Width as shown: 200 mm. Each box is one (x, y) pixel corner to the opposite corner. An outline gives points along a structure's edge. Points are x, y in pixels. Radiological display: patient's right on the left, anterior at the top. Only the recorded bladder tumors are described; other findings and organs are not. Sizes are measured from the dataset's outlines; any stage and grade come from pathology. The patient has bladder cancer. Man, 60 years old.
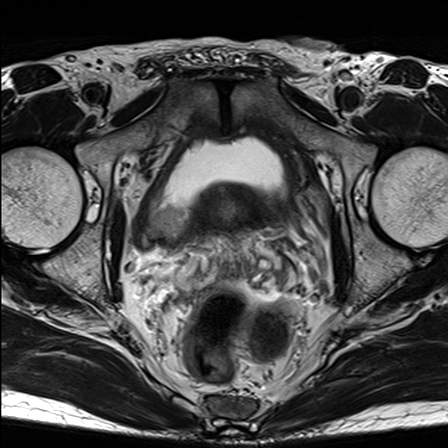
Bladder MRI, axial T2-weighted image.
A bladder mass is seen on the patient's right; it measures 21 x 19 mm on this slice.
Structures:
- Bladder mass: box (147, 203) to (188, 243)
Pathology: non-muscle-invasive bladder cancer, pT1, high grade.